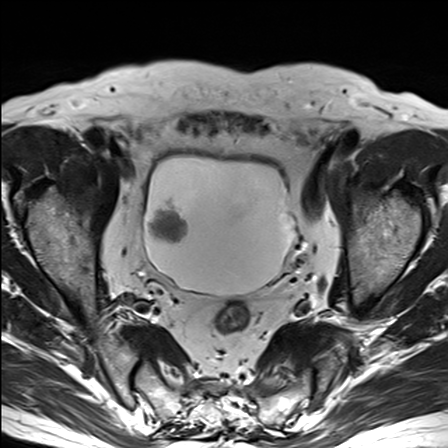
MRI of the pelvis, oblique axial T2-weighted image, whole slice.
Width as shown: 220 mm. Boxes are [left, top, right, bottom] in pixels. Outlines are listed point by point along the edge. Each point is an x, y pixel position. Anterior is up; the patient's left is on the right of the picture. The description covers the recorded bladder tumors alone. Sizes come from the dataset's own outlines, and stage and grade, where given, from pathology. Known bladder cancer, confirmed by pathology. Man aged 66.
Tumor: outline 170,199 179,207 175,209 177,214 188,220 189,224 188,234 177,245 165,244 146,231 146,224 153,209 158,206 161,207.
There is a tumor to the patient's right of the midline, 24 x 22 mm on this image.
Pathology result: pTa, non-invasive papillary carcinoma; low grade.